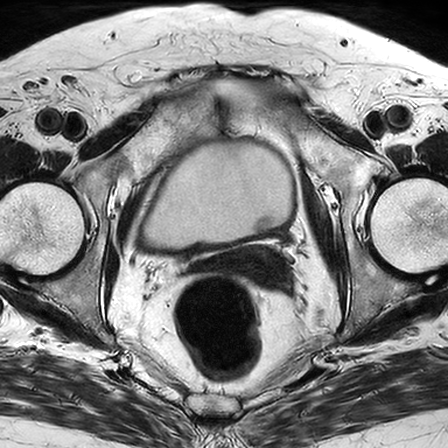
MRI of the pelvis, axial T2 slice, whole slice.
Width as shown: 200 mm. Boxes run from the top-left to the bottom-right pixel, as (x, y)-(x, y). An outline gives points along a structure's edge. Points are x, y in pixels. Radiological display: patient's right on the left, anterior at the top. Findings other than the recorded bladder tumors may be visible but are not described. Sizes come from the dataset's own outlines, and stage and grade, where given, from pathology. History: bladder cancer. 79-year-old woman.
Findings: A bladder tumor is seen on the patient's left; it measures 12 x 7 mm on this slice. It is larger on other slices.
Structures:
- Bladder tumor: box (254, 215)-(277, 231)